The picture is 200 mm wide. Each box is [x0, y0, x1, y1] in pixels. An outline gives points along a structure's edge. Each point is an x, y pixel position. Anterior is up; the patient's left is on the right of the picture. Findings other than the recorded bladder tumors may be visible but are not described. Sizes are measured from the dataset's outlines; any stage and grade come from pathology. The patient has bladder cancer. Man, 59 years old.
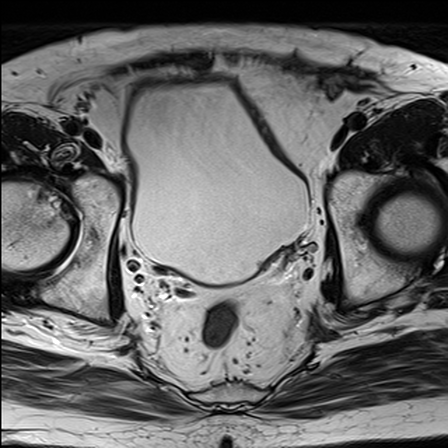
MRI of the pelvis, axial T2-weighted image, full field of view.
A bladder mass on the patient's left measures 5 x 4 mm in this plane. This slice lies below its largest section.
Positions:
- Bladder mass: box [256, 260, 262, 268]